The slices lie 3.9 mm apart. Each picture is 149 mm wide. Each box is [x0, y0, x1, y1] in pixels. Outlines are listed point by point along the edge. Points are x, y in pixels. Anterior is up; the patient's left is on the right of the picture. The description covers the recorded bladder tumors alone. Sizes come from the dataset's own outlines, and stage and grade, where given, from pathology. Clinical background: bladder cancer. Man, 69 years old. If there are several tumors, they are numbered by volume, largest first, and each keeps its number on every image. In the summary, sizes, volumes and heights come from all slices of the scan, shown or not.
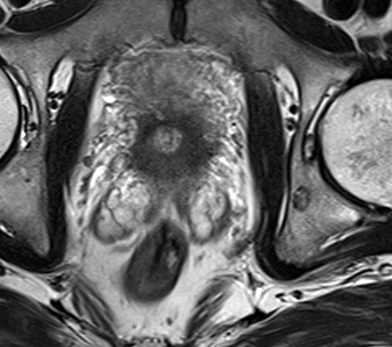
Pelvic MRI: 15 axial T2-weighted images, ordered from caudal to cranial.
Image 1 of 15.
The slice passes just below the recorded tumor.
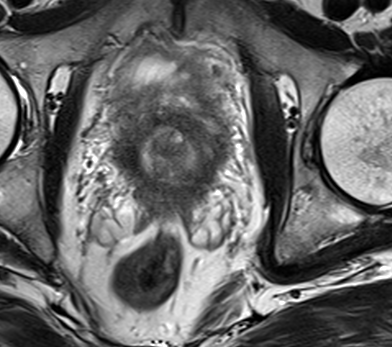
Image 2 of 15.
A tumor measures 21 x 15 mm in this plane. Its largest section is on another slice. Position: tumor box [151, 129, 186, 179].
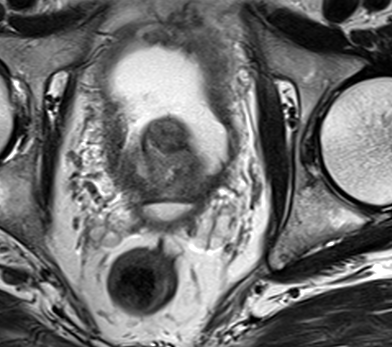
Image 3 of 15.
A tumor is seen; it measures 31 x 20 mm on this slice. It is larger on other slices. Position: tumor box [144, 115, 192, 194].
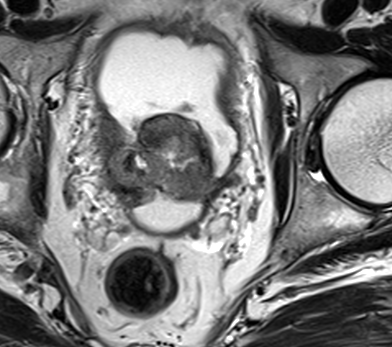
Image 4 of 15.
There is a tumor, 48 x 40 mm on this image. It is larger on other slices. Position: tumor box [98, 111, 210, 204].
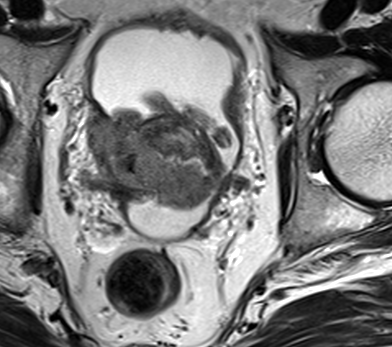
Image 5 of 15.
There is a tumor, 60 x 53 mm on this image. Position: tumor box [82, 89, 232, 209].
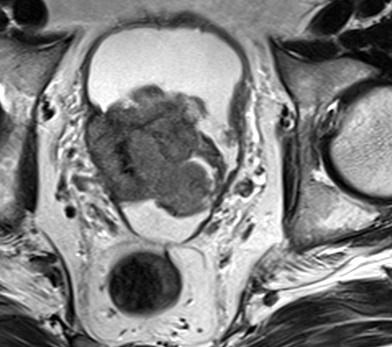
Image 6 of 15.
A tumor measures 60 x 51 mm in this plane. Position: tumor box [82, 84, 227, 219].
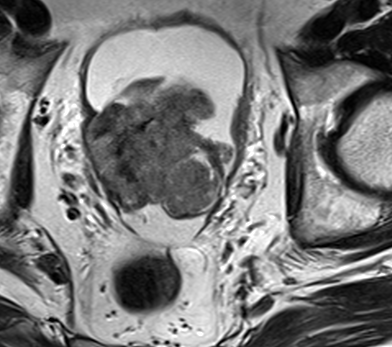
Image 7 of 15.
A tumor is seen; it measures 59 x 55 mm on this slice. Position: tumor box [84, 74, 230, 219].
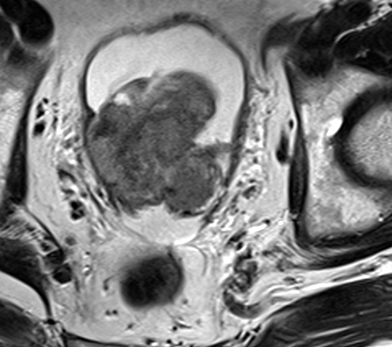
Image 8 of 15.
A tumor is seen; it measures 59 x 58 mm on this slice. Position: tumor box [84, 69, 230, 214].
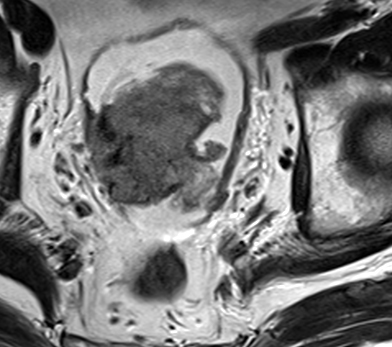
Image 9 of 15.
A tumor measures 61 x 54 mm in this plane. Position: tumor box [84, 62, 227, 210].
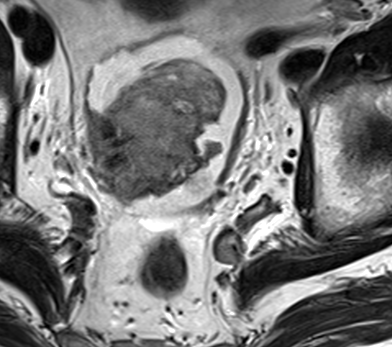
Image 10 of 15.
A tumor measures 62 x 54 mm in this plane. Position: tumor box [82, 59, 225, 202].
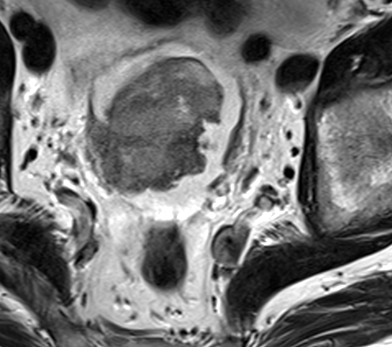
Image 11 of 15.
A tumor is seen; it measures 63 x 50 mm on this slice. Position: tumor box [84, 56, 224, 199].
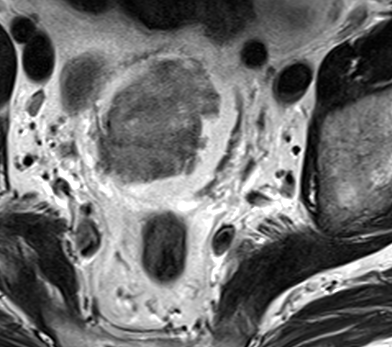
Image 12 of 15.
A tumor measures 59 x 41 mm in this plane. Position: tumor box [92, 57, 220, 187].
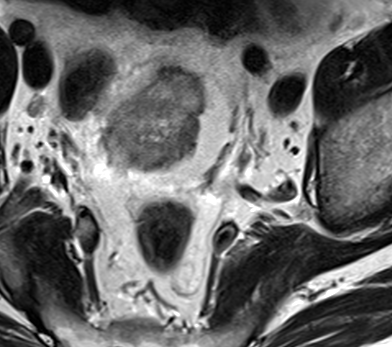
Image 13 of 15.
A tumor is seen; it measures 49 x 37 mm on this slice. Position: tumor box [98, 66, 207, 174].
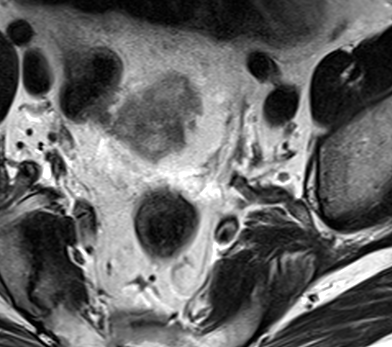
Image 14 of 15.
There is a tumor, 41 x 34 mm on this image. Its largest section is on another slice. Position: tumor box [100, 72, 206, 163].
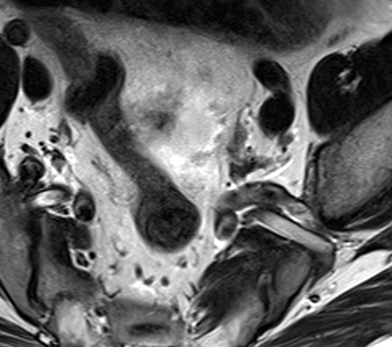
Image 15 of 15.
The slice passes just above the recorded tumor.
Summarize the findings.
There is one recorded bladder tumor. The tumor: 61 x 54 x 51 mm, about 80 mL; largest cross-section at or near image 9. On pathology this was muscle-invasive (T2, invading muscle) and high grade.